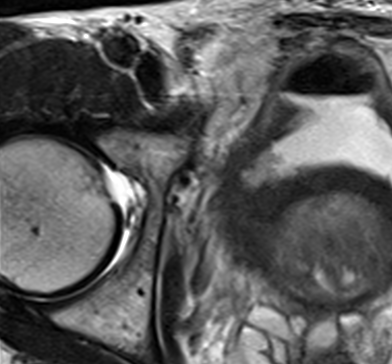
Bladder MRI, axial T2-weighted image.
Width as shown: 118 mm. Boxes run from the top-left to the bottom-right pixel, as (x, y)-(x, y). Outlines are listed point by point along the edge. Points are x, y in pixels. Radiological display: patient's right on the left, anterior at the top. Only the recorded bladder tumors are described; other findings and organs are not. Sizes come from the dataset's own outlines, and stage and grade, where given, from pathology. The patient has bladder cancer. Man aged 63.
There is a tumor to the patient's right of the midline, 1.6 x 0.8 cm on this image. It is larger on other slices.
On this image:
- Tumor: box (234, 149)-(283, 187)